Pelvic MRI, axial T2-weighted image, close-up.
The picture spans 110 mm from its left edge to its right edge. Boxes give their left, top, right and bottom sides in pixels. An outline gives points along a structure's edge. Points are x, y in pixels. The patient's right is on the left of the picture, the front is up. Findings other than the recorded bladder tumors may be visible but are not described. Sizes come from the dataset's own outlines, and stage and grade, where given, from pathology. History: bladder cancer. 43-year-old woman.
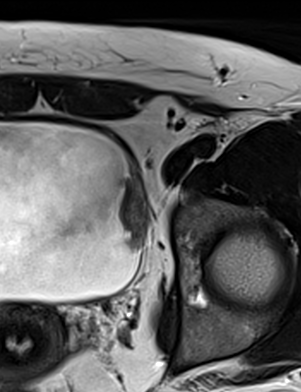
There is a mass on the patient's left, 30 x 10 mm on this image.
[{"name": "mass", "at": "outline (129, 172) (134, 173) (134, 184) (143, 206) (137, 230) (139, 247) (136, 252) (131, 252) (125, 245) (124, 242) (131, 237) (131, 232) (124, 230) (117, 218) (124, 192) (124, 180)"}]
Pathology result: pT2, invading muscle; high grade.